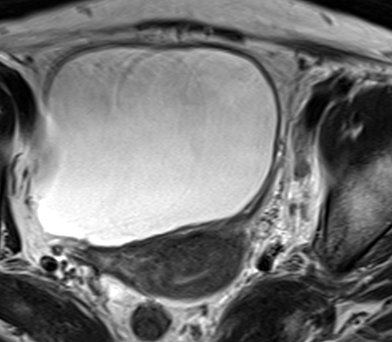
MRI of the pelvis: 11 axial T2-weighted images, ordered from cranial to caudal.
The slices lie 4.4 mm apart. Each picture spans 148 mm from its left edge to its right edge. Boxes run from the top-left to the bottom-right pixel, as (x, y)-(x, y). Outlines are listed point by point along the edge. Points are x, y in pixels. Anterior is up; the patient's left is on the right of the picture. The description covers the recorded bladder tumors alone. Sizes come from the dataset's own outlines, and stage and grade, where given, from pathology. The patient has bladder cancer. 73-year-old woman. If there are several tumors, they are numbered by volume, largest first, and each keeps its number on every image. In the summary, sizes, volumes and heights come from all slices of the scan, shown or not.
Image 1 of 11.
The slice passes just above the recorded tumors.
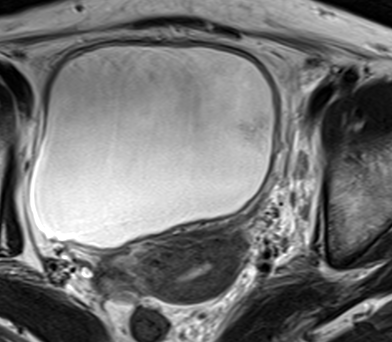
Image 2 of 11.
Tumor 1 at box (237, 108)-(275, 157): 1.9 x 1.5 cm on the patient's left, above its largest section.
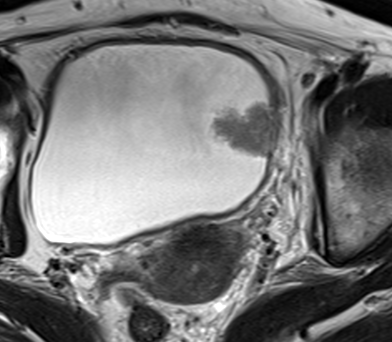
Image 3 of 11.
Tumor 1 at box (206, 98)-(271, 157): 2.8 x 2.6 cm to the patient's left of the midline.
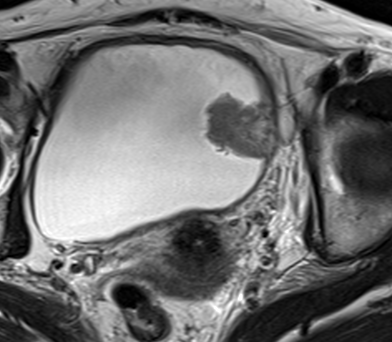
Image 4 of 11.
Tumor 1 at box (199, 90)-(271, 158): 3.1 x 2.6 cm to the patient's left of the midline.
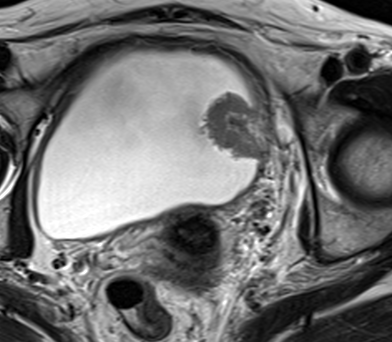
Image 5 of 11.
Tumor 1 at box (194, 91)-(268, 162): 3.1 x 2.5 cm on the patient's left.
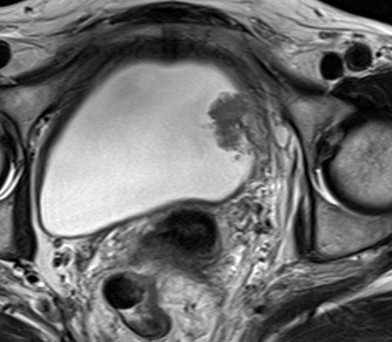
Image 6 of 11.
Tumor 1 at box (201, 91)-(263, 162): 2.8 x 2.3 cm on the patient's left.
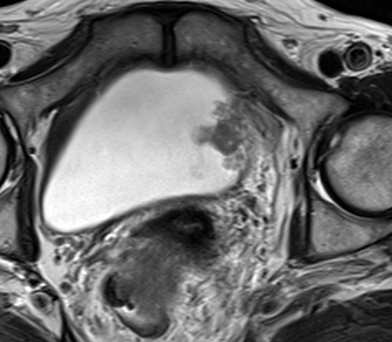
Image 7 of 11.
Tumor 1 at box (191, 96)-(246, 170): 3.0 x 2.4 cm on the patient's left.
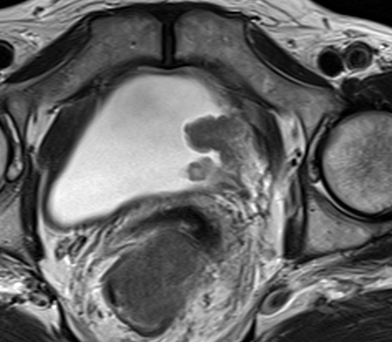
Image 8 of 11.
Two tumor areas are recorded; sizes are in this plane. Tumor 2 at box (183, 113)-(245, 170): 2.6 x 2.3 cm on the patient's left. Tumor 3 at box (179, 156)-(217, 182): 1.5 x 1.0 cm, largest section on another slice.
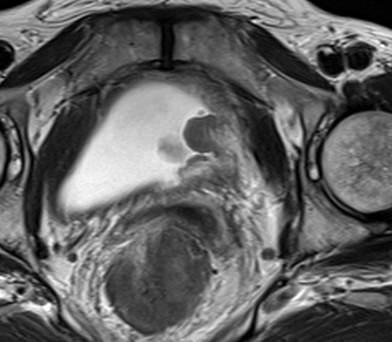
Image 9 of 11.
Two tumor areas are recorded; sizes are in this plane. Tumor 2 at box (183, 108)-(238, 168): 2.6 x 1.9 cm on the patient's left. Tumor 3 at box (158, 133)-(212, 180): 2.2 x 1.5 cm.
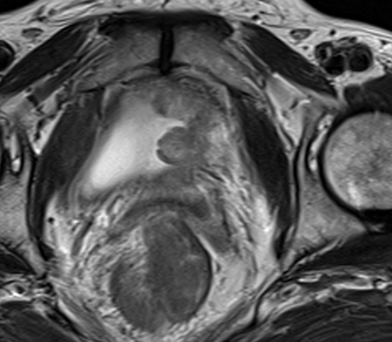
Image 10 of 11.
Two tumor areas are recorded; sizes are in this plane. Tumor 3 at box (156, 125)-(202, 163): 1.8 x 1.5 cm. Tumor 4 at box (149, 88)-(175, 120): 1.4 x 1.1 cm.
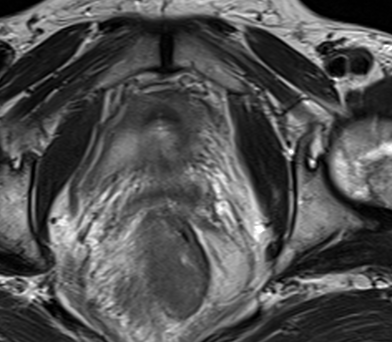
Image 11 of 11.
The slice passes just below the recorded tumors.
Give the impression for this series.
Four bladder tumors are recorded. Tumor 1: 3.1 x 2.6 x 2.6 cm to the patient's left of the midline, about 10 mL; largest cross-section at or near image 4. Tumor 2: 2.6 x 2.3 cm on the patient's left, about 3 mL; largest cross-section at or near image 8. Tumor 3: 2.2 x 1.5 x 1.3 cm, about 2 mL; largest cross-section at or near image 9. Tumor 4: 1.4 x 1.1 cm; largest cross-section at or near image 10. Pathology, the same for each: non-muscle-invasive, pTa, high grade.